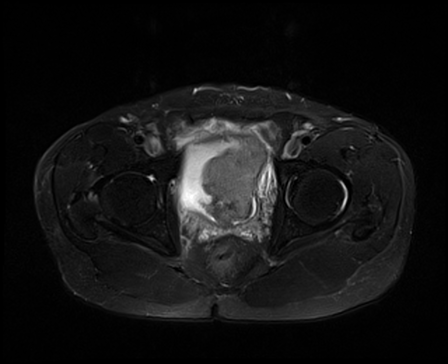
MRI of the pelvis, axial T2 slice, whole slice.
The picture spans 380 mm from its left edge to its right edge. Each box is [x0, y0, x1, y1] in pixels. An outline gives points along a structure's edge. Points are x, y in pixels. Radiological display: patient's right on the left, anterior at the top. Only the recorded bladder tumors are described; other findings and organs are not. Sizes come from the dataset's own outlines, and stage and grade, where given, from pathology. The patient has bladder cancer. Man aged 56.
[{"name": "bladder tumor", "at": "box [202, 133, 264, 227]"}]
A bladder tumor measures 84 x 51 mm in this plane.
Recorded pathology: muscle-invasive, T2.